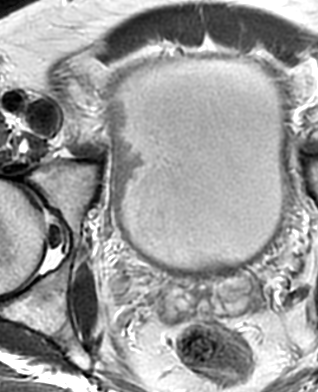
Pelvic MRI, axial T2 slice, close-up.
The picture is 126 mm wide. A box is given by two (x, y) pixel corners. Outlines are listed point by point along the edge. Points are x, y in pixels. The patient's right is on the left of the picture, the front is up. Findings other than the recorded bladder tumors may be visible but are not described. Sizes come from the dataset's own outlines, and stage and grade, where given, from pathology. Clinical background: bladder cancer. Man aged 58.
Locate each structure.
The tumor occupies box (109, 100)-(142, 212).
A tumor is seen to the patient's right of the midline; it measures 4.5 x 1.4 cm on this slice.
Pathology recorded a high-grade, non-muscle-invasive tumor (pTa).